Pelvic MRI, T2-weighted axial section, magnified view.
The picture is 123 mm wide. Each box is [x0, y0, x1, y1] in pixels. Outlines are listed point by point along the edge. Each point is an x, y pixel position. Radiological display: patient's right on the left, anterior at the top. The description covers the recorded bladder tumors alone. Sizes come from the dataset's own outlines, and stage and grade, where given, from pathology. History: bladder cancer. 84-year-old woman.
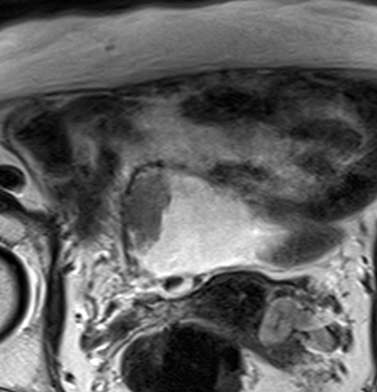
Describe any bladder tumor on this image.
There is a bladder mass to the patient's right of the midline, 28 x 16 mm on this image.
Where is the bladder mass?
Outline 148,173 171,181 171,202 169,211 161,215 159,240 148,253 135,253 127,238 127,192.
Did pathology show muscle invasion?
On pathology this was muscle-invasive (T3, invading perivesical tissue) and high grade.